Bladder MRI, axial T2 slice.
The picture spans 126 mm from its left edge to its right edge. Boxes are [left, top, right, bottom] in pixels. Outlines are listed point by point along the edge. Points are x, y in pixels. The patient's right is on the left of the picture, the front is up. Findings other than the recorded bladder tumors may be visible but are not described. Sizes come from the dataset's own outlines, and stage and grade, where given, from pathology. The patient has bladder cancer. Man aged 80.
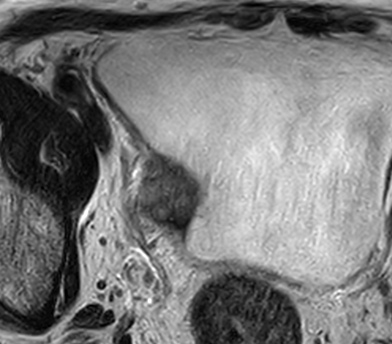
A tumor is seen on the patient's right; it measures 29 x 22 mm on this slice.
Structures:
- Tumor: box [133, 152, 200, 234]
Pathology recorded a high-grade, muscle-invasive tumor (pT3).